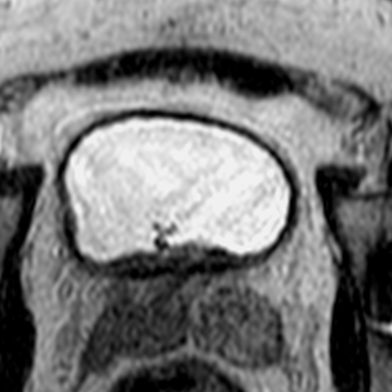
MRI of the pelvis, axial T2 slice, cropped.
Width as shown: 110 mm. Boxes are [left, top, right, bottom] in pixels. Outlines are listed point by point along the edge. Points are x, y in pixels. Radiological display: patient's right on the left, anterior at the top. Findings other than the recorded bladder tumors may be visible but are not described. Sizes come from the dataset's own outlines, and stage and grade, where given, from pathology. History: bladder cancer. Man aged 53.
A bladder mass is seen; it measures 8 x 8 mm on this slice.
Bladder mass: box [152, 219, 179, 245].
Pathology: non-muscle-invasive bladder cancer, pTa, low grade.